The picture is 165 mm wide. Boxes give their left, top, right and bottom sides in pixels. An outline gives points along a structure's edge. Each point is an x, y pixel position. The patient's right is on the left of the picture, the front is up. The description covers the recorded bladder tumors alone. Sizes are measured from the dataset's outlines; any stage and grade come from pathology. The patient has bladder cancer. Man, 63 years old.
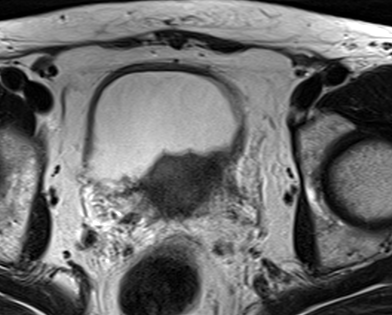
Pelvic MRI, axial T2-weighted image, close-up.
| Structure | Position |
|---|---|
| tumor area 1 | box left=132, top=123, right=247, bottom=223 |
| tumor area 2 | box left=120, top=172, right=130, bottom=183 |
There are two recorded tumor areas on this image, sized in this plane. Area 1: 55 x 42 mm. Area 2: 6 x 5 mm to the patient's right of the midline.
Pathology recorded a high-grade, muscle-invasive tumor (pT2).